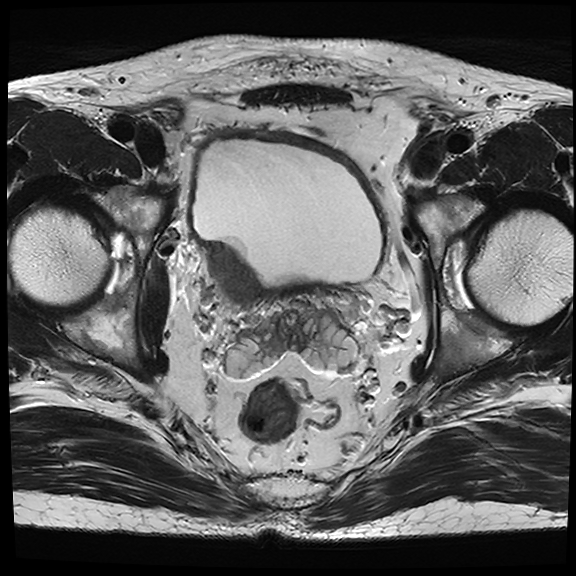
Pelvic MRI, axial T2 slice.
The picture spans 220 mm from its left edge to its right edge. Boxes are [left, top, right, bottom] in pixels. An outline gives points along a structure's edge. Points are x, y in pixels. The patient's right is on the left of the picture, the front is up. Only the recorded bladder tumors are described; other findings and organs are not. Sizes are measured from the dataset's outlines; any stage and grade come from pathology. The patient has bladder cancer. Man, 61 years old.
A bladder mass to the patient's right of the midline measures 30 x 19 mm in this plane. Its largest section is on another slice.
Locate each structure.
Bladder mass: box [205, 241, 260, 314].